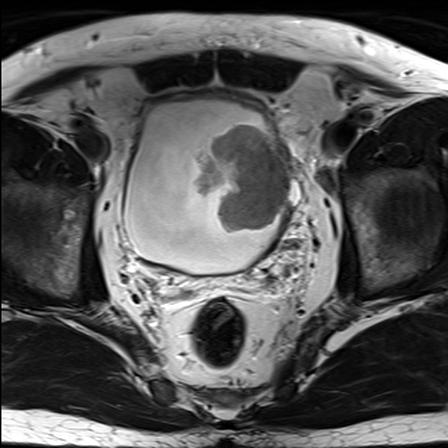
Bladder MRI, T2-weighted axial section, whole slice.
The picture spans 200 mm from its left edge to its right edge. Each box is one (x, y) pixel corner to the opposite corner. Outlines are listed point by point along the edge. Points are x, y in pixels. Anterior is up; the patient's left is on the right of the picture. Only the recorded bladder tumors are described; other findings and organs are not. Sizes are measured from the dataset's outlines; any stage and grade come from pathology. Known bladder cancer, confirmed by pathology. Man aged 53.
The bladder mass is seen at outline 234,125 265,133 291,177 284,207 272,224 228,233 217,217 223,189 199,193 192,185 198,170 191,157 196,150 209,153 213,139.
A bladder mass measures 49 x 46 mm in this plane.
Pathology result: pT2, invading muscle; high grade.